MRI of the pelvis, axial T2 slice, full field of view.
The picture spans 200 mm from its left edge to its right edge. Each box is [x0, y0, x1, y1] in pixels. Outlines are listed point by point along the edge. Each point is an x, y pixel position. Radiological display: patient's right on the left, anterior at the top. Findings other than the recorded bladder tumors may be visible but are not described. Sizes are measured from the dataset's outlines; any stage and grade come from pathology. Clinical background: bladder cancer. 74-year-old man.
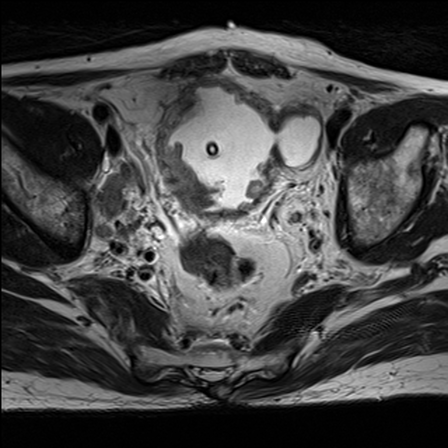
Three tumor areas are recorded; sizes are in this plane. Area 1: 33 x 18 mm. Area 2: 10 x 8 mm. Area 3: 7 x 4 mm.
Tumor area 1: outline 175,142 182,146 182,158 210,186 219,191 217,193 212,195 212,203 195,209 186,209 164,184 161,172 163,150.
Tumor area 2 lies at box [244, 179, 262, 198].
Tumor area 3 occupies box [237, 203, 250, 209].
Pathology result: pT1, invading subepithelial connective tissue; high grade.